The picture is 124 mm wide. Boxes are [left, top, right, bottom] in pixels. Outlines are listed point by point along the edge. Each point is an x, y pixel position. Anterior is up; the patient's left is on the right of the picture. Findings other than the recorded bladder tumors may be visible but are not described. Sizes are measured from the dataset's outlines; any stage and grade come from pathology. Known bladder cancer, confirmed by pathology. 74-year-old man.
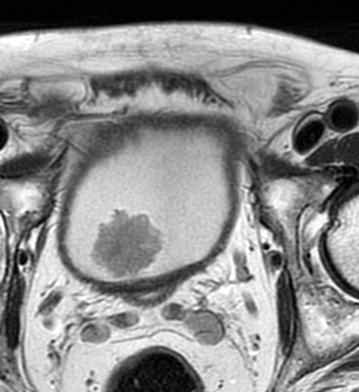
Pelvic MRI, T2-weighted axial section, close-up.
A tumor measures 27 x 25 mm in this plane.
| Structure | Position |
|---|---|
| tumor | box [89, 208, 164, 278] |
Pathology recorded a high-grade, non-muscle-invasive tumor (pT1).